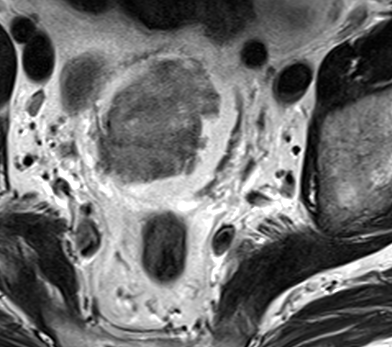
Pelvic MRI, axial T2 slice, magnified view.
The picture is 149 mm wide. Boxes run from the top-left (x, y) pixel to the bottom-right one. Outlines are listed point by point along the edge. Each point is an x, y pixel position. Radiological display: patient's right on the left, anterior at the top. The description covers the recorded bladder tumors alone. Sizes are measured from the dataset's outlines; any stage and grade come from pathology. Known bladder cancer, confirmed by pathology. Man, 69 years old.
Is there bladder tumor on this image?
A bladder mass measures 5.9 x 4.1 cm in this plane.
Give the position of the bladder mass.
Box (92, 57) to (220, 187).
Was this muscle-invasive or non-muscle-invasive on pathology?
On pathology this was muscle-invasive (T2, invading muscle) and high grade.